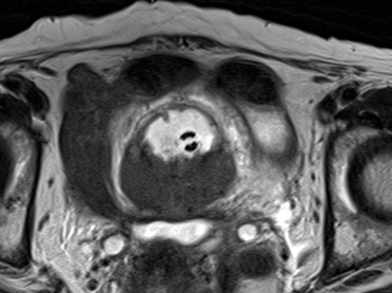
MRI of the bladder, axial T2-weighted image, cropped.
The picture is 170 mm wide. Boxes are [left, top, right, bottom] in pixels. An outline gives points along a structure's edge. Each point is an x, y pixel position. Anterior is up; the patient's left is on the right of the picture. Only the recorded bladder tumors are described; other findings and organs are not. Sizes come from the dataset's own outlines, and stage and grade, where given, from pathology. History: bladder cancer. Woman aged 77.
There is a tumor, 53 x 42 mm on this image.
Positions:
- Tumor: outline 216,125 222,127 235,159 235,190 223,202 187,218 136,210 118,186 121,154 141,141 149,141 163,159 197,151 210,144
Pathology: muscle-invasive bladder cancer, pT4, high grade.